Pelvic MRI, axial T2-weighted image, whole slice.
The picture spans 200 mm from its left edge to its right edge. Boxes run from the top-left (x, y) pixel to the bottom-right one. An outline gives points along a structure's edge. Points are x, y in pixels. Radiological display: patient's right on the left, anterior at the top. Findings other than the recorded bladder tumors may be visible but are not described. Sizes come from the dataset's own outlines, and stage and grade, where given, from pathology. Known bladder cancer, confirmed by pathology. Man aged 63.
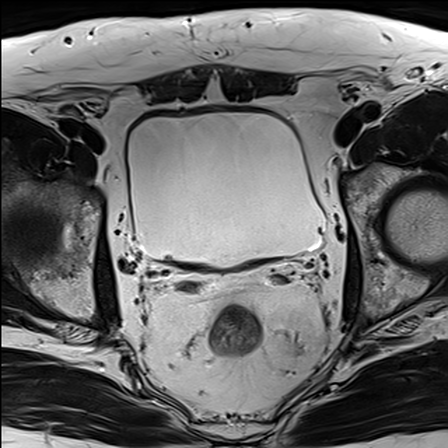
Findings: There is a tumor to the patient's right of the midline, 5 x 3 mm on this image.
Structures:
- Tumor: box (162, 255) to (171, 259)
Pathology result: pT1, invading subepithelial connective tissue; high grade.